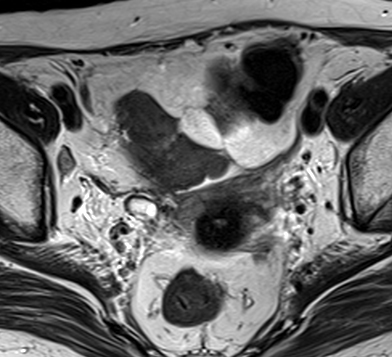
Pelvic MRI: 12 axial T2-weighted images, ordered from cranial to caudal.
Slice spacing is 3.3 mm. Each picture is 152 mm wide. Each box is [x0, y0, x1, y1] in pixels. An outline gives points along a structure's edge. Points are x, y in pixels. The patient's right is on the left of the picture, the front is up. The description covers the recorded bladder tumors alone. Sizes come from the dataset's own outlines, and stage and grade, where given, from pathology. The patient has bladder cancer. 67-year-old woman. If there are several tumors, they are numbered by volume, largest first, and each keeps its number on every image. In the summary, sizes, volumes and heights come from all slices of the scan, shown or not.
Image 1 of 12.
The slice passes just above the recorded tumor.
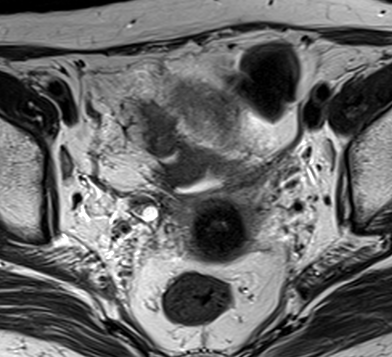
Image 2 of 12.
A bladder tumor measures 4.0 x 2.4 cm in this plane. Its largest section is on another slice. Position: bladder tumor box [164, 72, 245, 152].
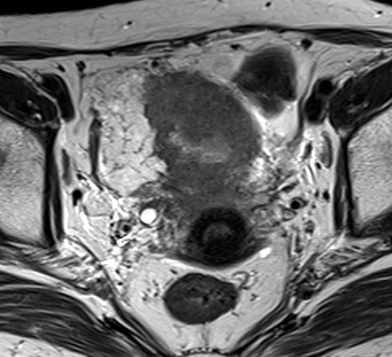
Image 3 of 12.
A bladder tumor is seen; it measures 6.4 x 5.7 cm on this slice. Position: bladder tumor box [127, 68, 259, 222].
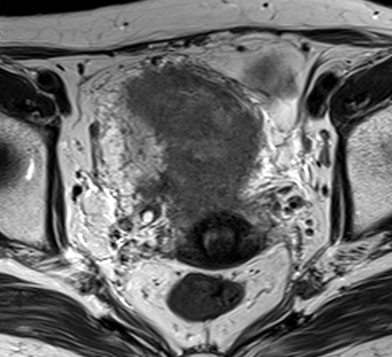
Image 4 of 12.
There is a bladder tumor, 7.4 x 6.5 cm on this image. Position: bladder tumor box [117, 58, 267, 224].
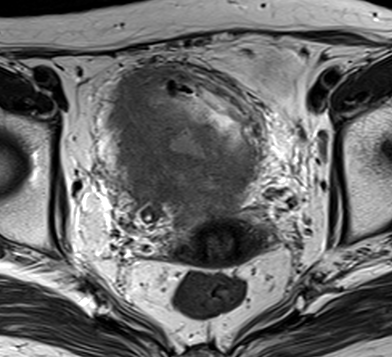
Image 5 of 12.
A bladder tumor measures 7.2 x 5.8 cm in this plane. Position: bladder tumor box [104, 63, 255, 227].
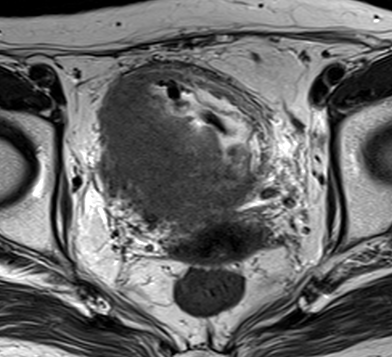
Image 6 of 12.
A bladder tumor measures 7.7 x 5.8 cm in this plane. Position: bladder tumor box [92, 63, 259, 234].
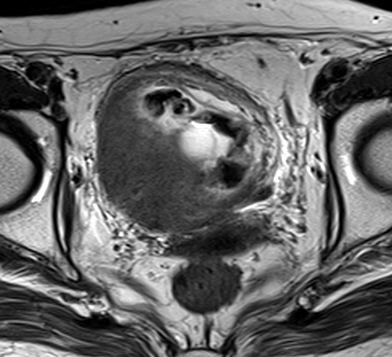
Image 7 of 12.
A bladder tumor is seen mainly on the patient's right; it measures 7.5 x 6.1 cm on this slice. Position: bladder tumor box [92, 63, 269, 235].
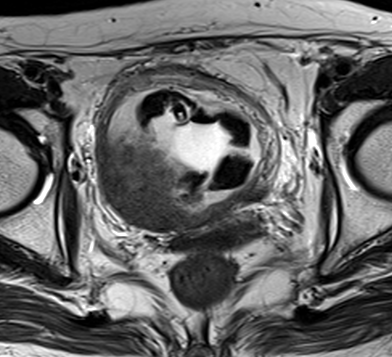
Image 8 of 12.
A bladder tumor is seen mainly on the patient's right; it measures 6.7 x 3.8 cm on this slice. Position: bladder tumor outline 100,119 111,131 156,134 172,155 177,192 188,203 203,206 240,190 253,174 256,180 237,208 208,230 145,232 119,221 100,196 94,132.
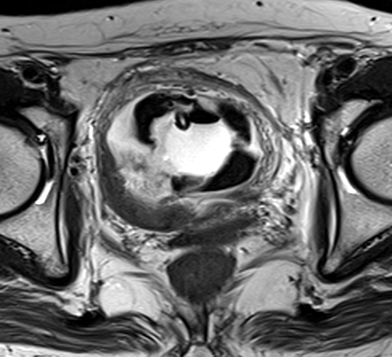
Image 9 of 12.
There is a bladder tumor mainly to the patient's right of the midline, 6.8 x 3.1 cm on this image. Its largest section is on another slice. Position: bladder tumor outline 94,116 110,119 106,132 108,147 132,195 153,204 182,200 200,211 214,203 230,201 235,201 241,208 187,225 177,232 155,232 126,222 103,204 94,139.
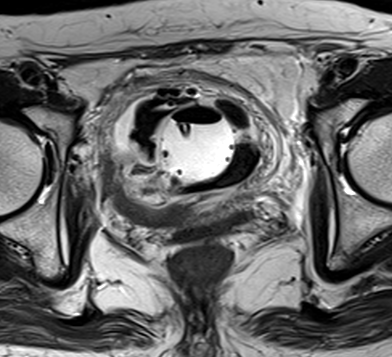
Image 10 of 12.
There is a bladder tumor on the patient's right, 4.5 x 2.1 cm on this image. It is larger on other slices. Position: bladder tumor outline 106,143 127,180 131,196 145,200 159,208 166,206 172,200 196,204 193,219 179,225 143,224 129,219 102,198 98,153.
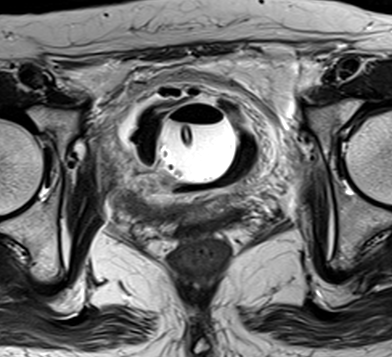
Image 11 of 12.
There is a bladder tumor to the patient's right of the midline, 4.2 x 2.0 cm on this image. It is larger on other slices. Position: bladder tumor outline 103,166 121,169 124,172 122,184 142,195 147,206 187,203 203,204 182,221 176,222 151,224 143,229 134,229 127,222 121,224 102,200.
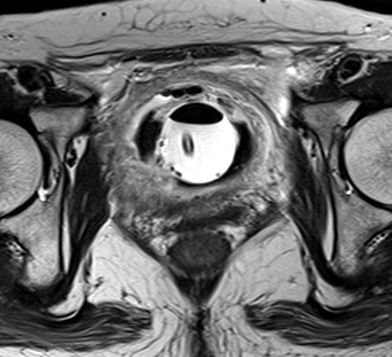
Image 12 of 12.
The slice passes just below the recorded tumor.
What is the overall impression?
- A single bladder tumor is recorded.
- The tumor: 7.7 x 5.8 x 3.3 cm, about 54 mL; largest cross-section at or near image 6.
- Pathology: muscle-invasive bladder cancer, pT4, high grade.